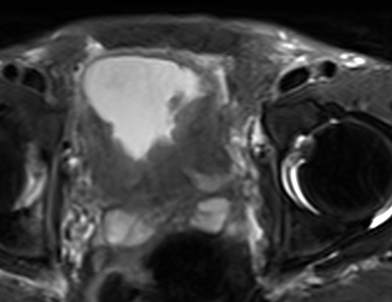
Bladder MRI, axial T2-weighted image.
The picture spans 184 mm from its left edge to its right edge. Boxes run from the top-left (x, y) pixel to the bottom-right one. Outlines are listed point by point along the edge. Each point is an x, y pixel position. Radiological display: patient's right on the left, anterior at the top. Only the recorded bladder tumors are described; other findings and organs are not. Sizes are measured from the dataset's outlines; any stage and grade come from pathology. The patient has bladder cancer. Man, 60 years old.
A tumor is seen; it measures 82 x 73 mm on this slice.
The tumor lies at box (81, 70) to (234, 206).
Pathology recorded a high-grade, muscle-invasive tumor (pT4).